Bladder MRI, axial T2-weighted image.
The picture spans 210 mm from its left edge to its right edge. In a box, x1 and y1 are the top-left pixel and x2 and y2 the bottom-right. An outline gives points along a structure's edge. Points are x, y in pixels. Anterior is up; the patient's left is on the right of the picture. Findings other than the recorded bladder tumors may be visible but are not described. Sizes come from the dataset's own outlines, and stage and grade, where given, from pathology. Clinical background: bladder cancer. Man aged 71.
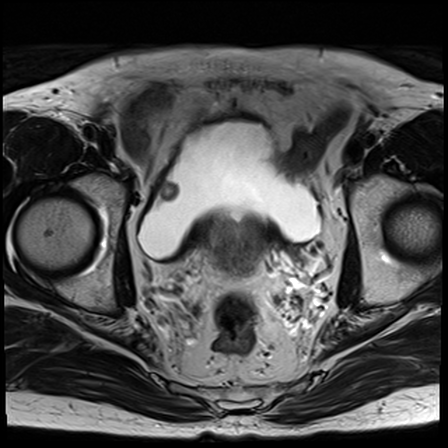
[{"name": "tumor", "at": "box x1=160 y1=182 x2=180 y2=201"}]
A tumor is seen to the patient's right of the midline; it measures 11 x 10 mm on this slice.
Recorded pathology: non-muscle-invasive, Ta.